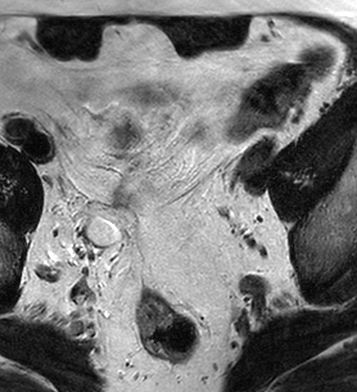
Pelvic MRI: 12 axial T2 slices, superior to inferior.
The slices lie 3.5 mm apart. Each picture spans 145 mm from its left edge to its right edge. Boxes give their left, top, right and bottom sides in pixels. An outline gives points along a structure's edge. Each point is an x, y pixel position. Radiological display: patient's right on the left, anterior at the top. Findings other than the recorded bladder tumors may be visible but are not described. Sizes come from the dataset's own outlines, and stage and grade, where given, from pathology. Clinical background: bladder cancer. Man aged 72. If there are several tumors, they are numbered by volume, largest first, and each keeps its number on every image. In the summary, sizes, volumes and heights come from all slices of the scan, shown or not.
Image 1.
The slice passes just above the recorded tumor.
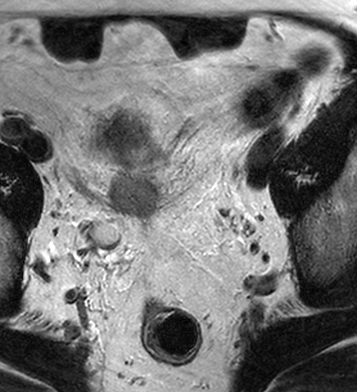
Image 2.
There is a tumor, 24 x 19 mm on this image. Its largest section is on another slice. Position: tumor box left=108, top=173, right=158, bottom=219.
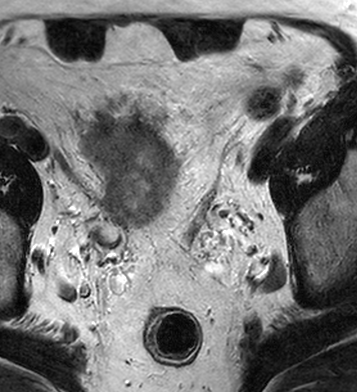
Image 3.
A tumor measures 46 x 38 mm in this plane. Position: tumor box left=78, top=122, right=178, bottom=225.
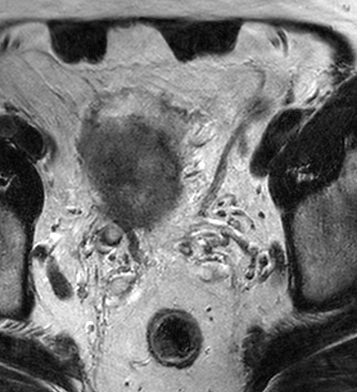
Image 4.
A tumor is seen; it measures 49 x 41 mm on this slice. Position: tumor box left=78, top=116, right=183, bottom=225.
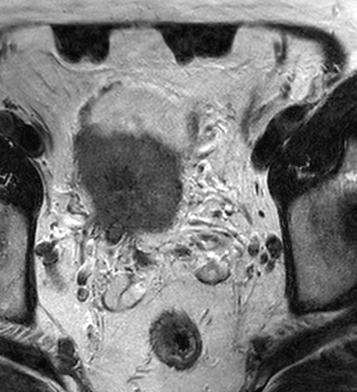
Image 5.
A tumor is seen; it measures 54 x 47 mm on this slice. Position: tumor box left=76, top=122, right=183, bottom=241.
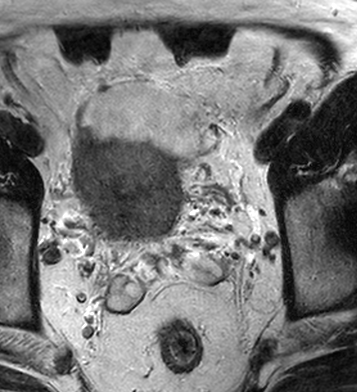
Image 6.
A tumor measures 56 x 47 mm in this plane. Position: tumor box left=71, top=123, right=183, bottom=238.
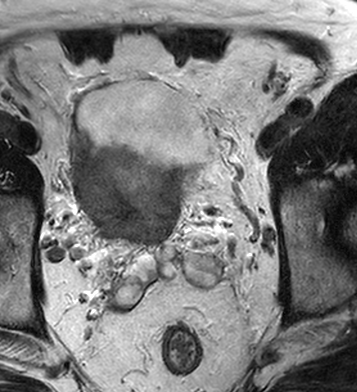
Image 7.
A tumor measures 58 x 50 mm in this plane. Position: tumor box left=69, top=126, right=201, bottom=243.
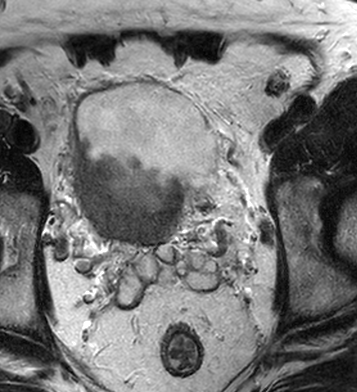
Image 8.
There is a tumor, 55 x 41 mm on this image. Position: tumor box left=75, top=140, right=184, bottom=248.
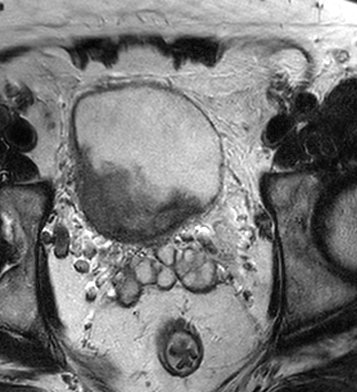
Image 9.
A tumor is seen; it measures 56 x 32 mm on this slice. Position: tumor box left=77, top=145, right=205, bottom=241.
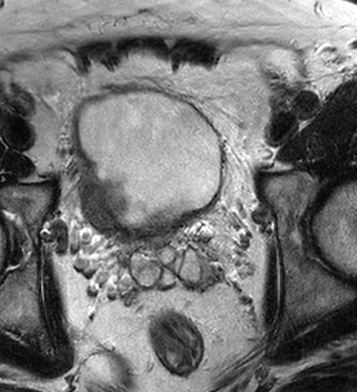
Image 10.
A tumor to the patient's right of the midline measures 34 x 20 mm in this plane. This slice lies below its largest section. Position: tumor box left=78, top=154, right=129, bottom=229.
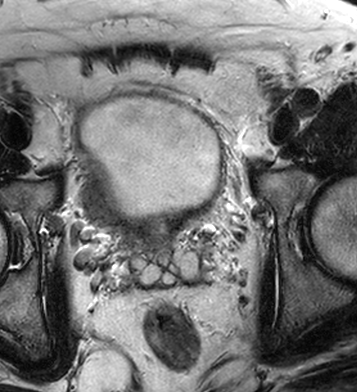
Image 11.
There is a tumor on the patient's right, 29 x 13 mm on this image. It is larger on other slices. Position: tumor box left=82, top=158, right=118, bottom=226.
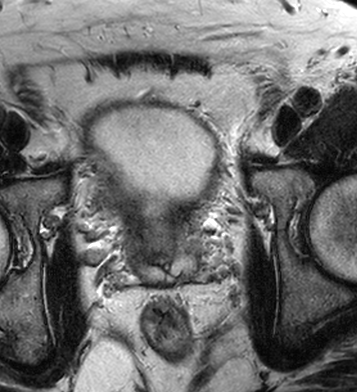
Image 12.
The slice passes just below the recorded tumor.
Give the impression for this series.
A single bladder tumor is recorded. The tumor: 56 x 47 x 35 mm, about 38 mL; largest cross-section at or near image 6. Recorded pathology: muscle-invasive, T4.